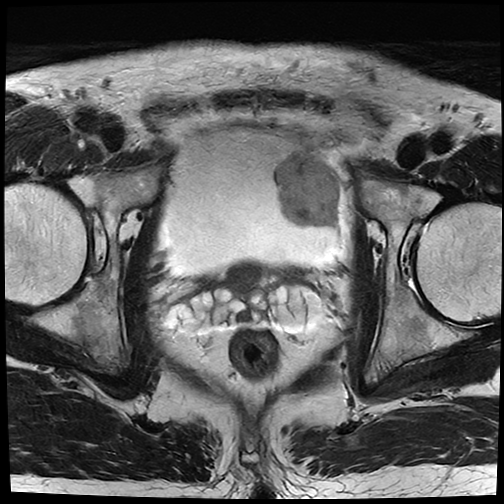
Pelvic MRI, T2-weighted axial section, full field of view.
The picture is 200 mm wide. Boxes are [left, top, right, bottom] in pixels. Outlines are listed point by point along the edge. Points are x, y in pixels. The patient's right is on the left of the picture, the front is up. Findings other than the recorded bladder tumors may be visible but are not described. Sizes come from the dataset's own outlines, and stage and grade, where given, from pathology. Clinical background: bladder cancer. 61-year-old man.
A bladder mass on the patient's left measures 3.5 x 2.6 cm in this plane.
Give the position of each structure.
The bladder mass occupies outline 295,150 325,162 339,180 335,226 308,228 283,213 274,172.
Recorded pathology: muscle-invasive, T3.